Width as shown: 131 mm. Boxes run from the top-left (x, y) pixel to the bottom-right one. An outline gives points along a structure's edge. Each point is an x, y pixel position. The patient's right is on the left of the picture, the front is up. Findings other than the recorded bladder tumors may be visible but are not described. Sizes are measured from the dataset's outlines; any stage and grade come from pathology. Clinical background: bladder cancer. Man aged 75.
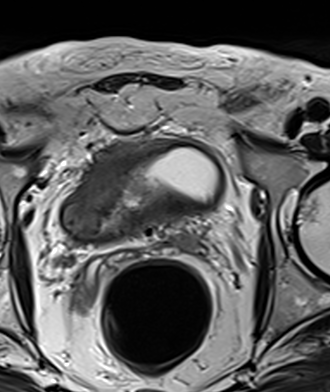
MRI of the bladder, T2-weighted axial section.
The bladder tumor occupies outline 140,140 166,145 152,152 133,175 123,199 95,237 75,235 64,225 64,213 71,195 83,182 90,161 116,144.
A bladder tumor mainly to the patient's right of the midline measures 52 x 26 mm in this plane. It is larger on other slices.